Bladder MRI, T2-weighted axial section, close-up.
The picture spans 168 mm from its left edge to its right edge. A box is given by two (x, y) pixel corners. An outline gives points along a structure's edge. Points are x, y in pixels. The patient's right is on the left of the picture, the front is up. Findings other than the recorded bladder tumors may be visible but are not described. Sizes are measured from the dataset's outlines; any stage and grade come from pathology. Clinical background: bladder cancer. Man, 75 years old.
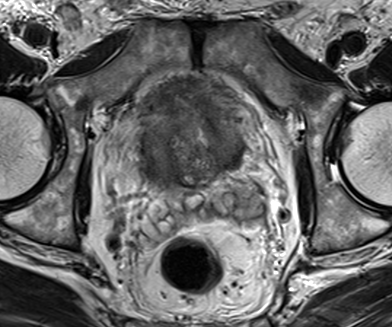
A bladder tumor is seen; it measures 34 x 26 mm on this slice. This slice lies below its largest section.
Bladder tumor: box (143, 112)-(199, 185).